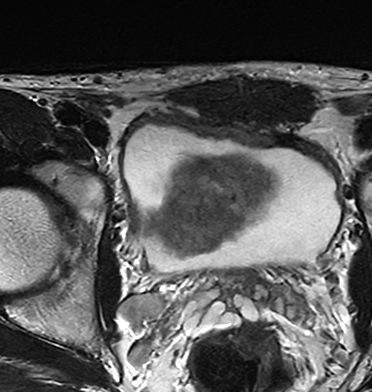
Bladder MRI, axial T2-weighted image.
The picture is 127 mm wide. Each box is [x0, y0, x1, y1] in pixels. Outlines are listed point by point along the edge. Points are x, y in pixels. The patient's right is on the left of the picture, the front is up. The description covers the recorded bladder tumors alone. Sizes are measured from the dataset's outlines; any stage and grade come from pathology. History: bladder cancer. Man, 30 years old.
A tumor on the patient's right measures 3.1 x 2.5 cm in this plane.
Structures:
- Tumor: outline 179,185 198,187 221,204 232,222 222,243 178,257 146,238 147,212 161,208 165,194
Pathology: muscle-invasive bladder cancer, pT3, high grade.